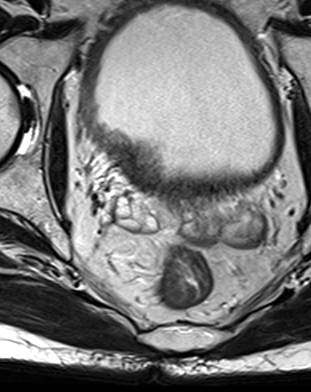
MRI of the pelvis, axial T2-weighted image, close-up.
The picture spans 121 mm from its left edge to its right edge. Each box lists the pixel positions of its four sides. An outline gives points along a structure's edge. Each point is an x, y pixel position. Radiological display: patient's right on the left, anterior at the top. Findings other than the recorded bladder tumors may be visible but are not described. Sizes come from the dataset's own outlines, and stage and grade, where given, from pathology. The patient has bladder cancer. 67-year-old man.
The bladder tumor is seen at outline (101, 119) (106, 120) (112, 128) (119, 128) (128, 136) (152, 138) (160, 141) (165, 148) (165, 160) (170, 173) (157, 173) (154, 170) (143, 168) (138, 157) (138, 148) (135, 144) (125, 144) (111, 140) (106, 135).
There is a bladder tumor to the patient's right of the midline, 35 x 13 mm on this image. It is larger on other slices.